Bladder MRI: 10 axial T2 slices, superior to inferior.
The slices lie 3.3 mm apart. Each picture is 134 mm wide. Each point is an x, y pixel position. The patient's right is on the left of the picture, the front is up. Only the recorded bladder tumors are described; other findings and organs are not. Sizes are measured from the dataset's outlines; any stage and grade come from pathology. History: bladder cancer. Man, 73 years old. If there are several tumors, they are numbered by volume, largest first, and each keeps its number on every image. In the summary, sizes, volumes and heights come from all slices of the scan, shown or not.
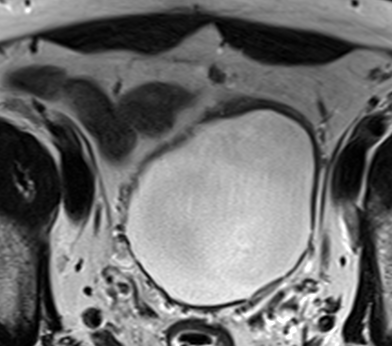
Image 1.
The slice passes just above the recorded tumor.
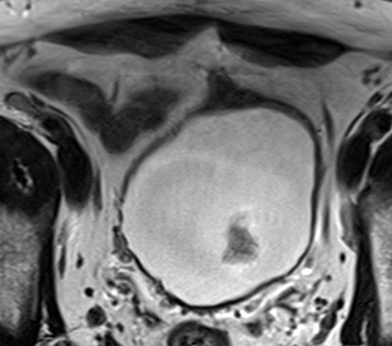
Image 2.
A bladder tumor is seen; it measures 18 x 15 mm on this slice. Its largest section is on another slice. Position: bladder tumor (241, 247).
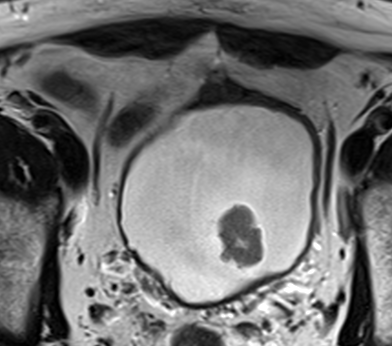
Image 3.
A bladder tumor is seen; it measures 24 x 17 mm on this slice. This slice lies above its largest section. Position: bladder tumor (239, 221).
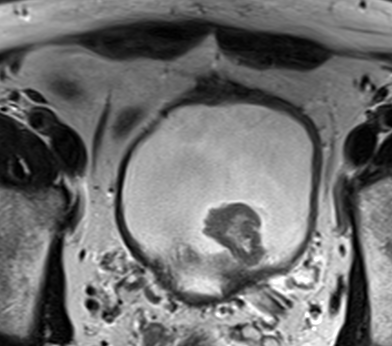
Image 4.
There is a bladder tumor, 28 x 19 mm on this image. Position: bladder tumor (245, 243).
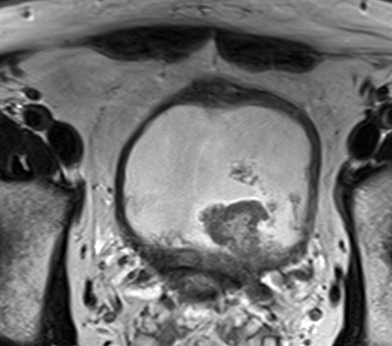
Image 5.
There are three recorded tumor areas on this image, sized in this plane. Tumor (largest area) at (236, 226): 34 x 25 mm. Tumor (smaller area) at (241, 172): 17 x 9 mm. Tumor (smaller area) at (296, 225): 15 x 6 mm on the patient's left.
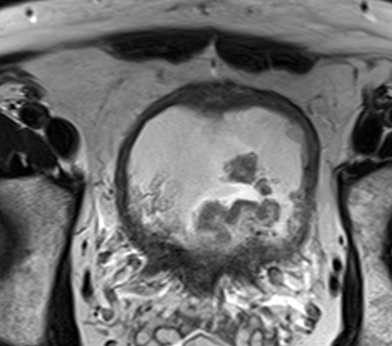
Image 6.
There are two recorded tumor areas on this image, sized in this plane. Tumor (larger area) at (217, 217): 41 x 25 mm. Tumor (smaller area) at (245, 166): 22 x 15 mm.
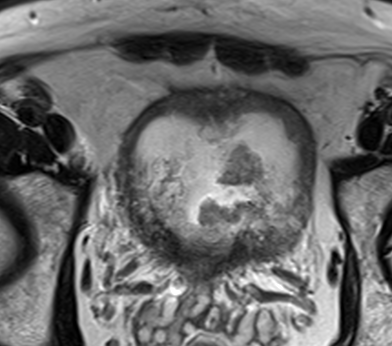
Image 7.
There is a bladder tumor, 35 x 33 mm on this image. Position: bladder tumor (243, 168).
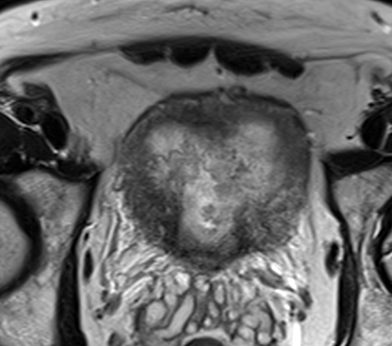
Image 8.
A bladder tumor measures 8 x 7 mm in this plane. It is larger on other slices. Position: bladder tumor (208, 212).
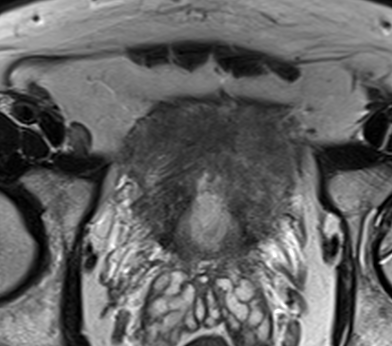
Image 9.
A bladder tumor measures 7 x 6 mm in this plane. Its largest section is on another slice. Position: bladder tumor (212, 230).
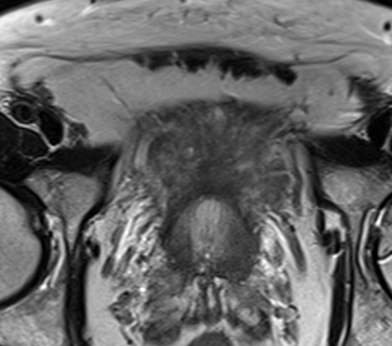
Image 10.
The slice passes just below the recorded tumor.
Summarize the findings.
- There is one recorded bladder tumor.
- The tumor: 35 x 33 x 26 mm, about 9 mL; largest cross-section at or near image 7.
- Recorded pathology: non-muscle-invasive, T1.